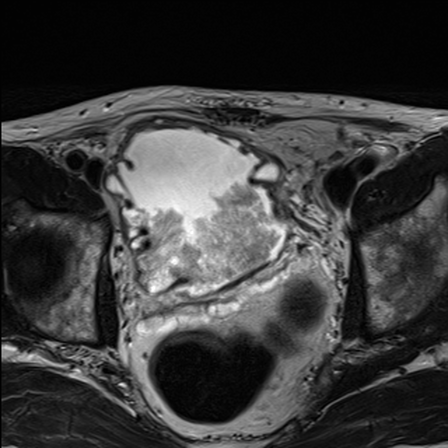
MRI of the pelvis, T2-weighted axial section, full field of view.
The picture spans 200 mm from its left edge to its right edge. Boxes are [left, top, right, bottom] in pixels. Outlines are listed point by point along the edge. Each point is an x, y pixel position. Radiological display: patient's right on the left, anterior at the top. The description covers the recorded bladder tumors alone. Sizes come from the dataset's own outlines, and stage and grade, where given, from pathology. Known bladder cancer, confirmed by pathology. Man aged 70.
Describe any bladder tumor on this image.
A mass is seen; it measures 6.9 x 5.5 cm on this slice.
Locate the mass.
Box [129, 179, 280, 294].
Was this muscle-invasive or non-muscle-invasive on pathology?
Recorded pathology: non-muscle-invasive, Ta.